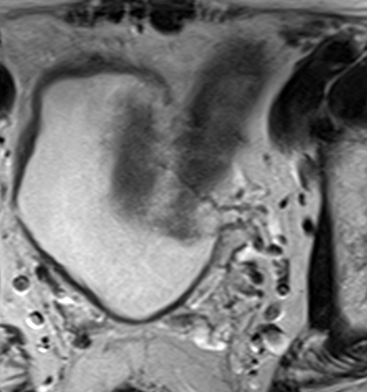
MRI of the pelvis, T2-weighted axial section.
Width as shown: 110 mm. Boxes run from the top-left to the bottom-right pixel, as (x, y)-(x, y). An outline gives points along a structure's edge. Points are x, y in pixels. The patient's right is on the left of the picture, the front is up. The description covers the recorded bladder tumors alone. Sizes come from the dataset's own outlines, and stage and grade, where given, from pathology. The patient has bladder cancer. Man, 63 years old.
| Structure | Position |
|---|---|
| tumor | box (146, 192)-(202, 245) |
A tumor measures 19 x 16 mm in this plane. It is larger on other slices.